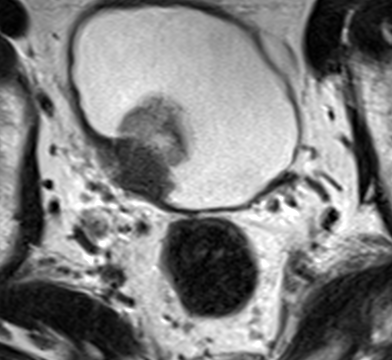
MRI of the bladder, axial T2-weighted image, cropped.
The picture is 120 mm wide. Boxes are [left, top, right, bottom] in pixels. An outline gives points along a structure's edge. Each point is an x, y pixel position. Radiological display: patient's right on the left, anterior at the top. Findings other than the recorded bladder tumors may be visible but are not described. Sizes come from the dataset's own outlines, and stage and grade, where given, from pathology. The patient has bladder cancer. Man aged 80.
The bladder tumor lies at box [119, 94, 189, 192].
A bladder tumor measures 3.0 x 2.1 cm in this plane.
Pathology: muscle-invasive bladder cancer, pT2, high grade.